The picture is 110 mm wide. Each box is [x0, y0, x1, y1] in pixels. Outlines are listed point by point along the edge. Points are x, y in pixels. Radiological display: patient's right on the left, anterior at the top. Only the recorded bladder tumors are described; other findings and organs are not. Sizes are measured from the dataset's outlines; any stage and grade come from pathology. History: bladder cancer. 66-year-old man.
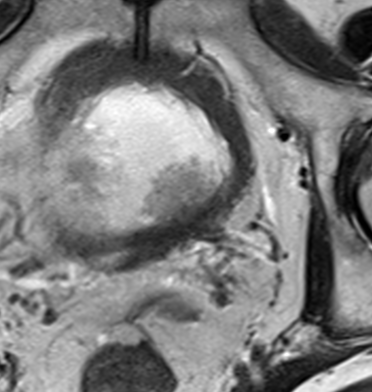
MRI of the bladder, T2-weighted axial section, close-up.
A bladder mass measures 2.8 x 1.7 cm in this plane.
Positions:
- Bladder mass: box [138, 157, 219, 226]
Pathology result: pTa, non-invasive papillary carcinoma; low grade.